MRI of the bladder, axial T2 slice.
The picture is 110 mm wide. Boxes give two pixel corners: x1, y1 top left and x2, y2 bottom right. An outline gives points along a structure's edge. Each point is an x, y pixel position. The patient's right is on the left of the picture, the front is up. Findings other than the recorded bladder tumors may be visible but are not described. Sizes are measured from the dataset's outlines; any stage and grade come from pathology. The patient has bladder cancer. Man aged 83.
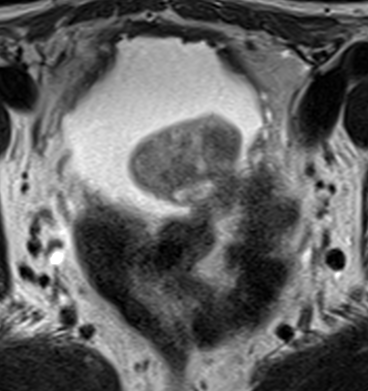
Bladder tumor: outline 229,170 239,176 239,191 231,206 199,223 191,220 189,212 195,202 208,195 216,187 218,179.
A bladder tumor is seen; it measures 2.0 x 0.9 cm on this slice.
Recorded pathology: non-muscle-invasive, Ta.